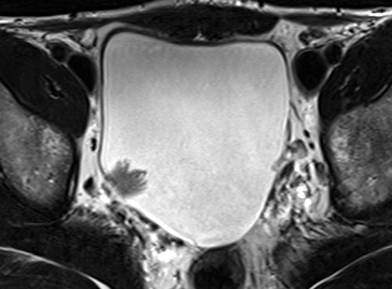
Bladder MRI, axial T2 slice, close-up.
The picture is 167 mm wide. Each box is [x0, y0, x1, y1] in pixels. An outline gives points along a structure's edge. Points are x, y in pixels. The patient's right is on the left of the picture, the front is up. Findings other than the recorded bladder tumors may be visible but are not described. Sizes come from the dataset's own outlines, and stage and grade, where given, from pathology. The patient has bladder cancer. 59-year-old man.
A bladder tumor is seen to the patient's right of the midline; it measures 1.9 x 1.7 cm on this slice.
[{"name": "bladder tumor", "at": "box [106, 158, 147, 198]"}]
On pathology this was non-muscle-invasive (T1, invading subepithelial connective tissue) and low grade.